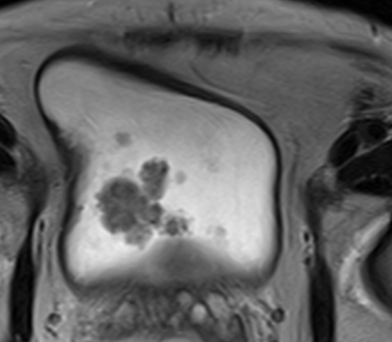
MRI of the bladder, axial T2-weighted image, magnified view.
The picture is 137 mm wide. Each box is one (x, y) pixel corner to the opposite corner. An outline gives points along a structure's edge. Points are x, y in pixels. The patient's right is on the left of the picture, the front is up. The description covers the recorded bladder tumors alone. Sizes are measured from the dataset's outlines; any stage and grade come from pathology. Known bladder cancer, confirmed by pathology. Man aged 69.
Findings: A mass is seen; it measures 37 x 32 mm on this slice. This slice lies above its largest section.
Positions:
- Mass: box (99, 157) to (193, 245)